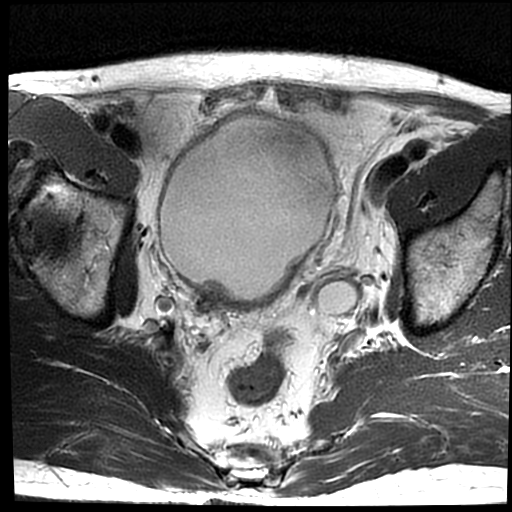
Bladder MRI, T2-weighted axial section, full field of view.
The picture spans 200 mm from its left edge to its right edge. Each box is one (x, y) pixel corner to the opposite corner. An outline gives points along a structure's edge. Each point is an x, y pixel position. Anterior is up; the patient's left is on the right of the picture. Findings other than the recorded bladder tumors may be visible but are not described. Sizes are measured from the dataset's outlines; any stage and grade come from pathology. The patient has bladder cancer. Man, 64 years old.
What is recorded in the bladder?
Two tumor areas are recorded; sizes are in this plane. Area 1: 15 x 12 mm on the patient's right. Area 2: 24 x 7 mm.
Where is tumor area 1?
Box (198, 279) to (231, 310).
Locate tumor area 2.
Outline 303,254 306,256 298,264 288,283 272,296 261,296 264,290 271,288 275,284 287,263.
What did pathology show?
Recorded pathology: muscle-invasive, T2.